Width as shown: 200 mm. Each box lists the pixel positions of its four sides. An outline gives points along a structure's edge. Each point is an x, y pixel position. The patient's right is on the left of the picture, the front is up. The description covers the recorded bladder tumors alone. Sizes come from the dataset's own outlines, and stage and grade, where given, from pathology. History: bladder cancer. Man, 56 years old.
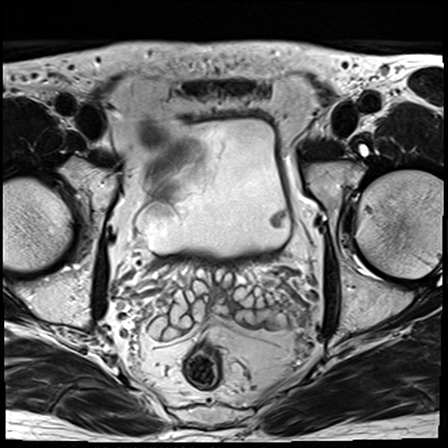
Bladder MRI, axial T2-weighted image.
Findings: A bladder tumor is seen to the patient's left of the midline; it measures 1.2 x 0.9 cm on this slice.
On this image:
- Bladder tumor: box left=267, top=206, right=287, bottom=229
Pathology recorded a low-grade, non-muscle-invasive tumor (pTa).